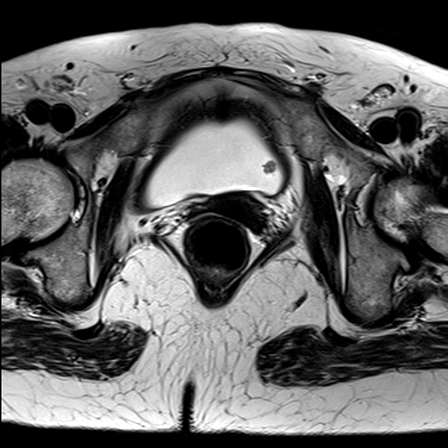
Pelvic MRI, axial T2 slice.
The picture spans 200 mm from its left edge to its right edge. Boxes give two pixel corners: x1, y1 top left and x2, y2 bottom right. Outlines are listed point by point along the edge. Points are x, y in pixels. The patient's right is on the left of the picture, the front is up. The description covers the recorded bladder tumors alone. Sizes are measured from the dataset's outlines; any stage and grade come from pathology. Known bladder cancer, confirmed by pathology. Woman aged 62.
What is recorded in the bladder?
There is a mass on the patient's left, 8 x 8 mm on this image.
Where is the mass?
Box x1=260 y1=158 x2=275 y2=174.
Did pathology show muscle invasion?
On pathology this was non-muscle-invasive (T1, invading subepithelial connective tissue) and high grade.